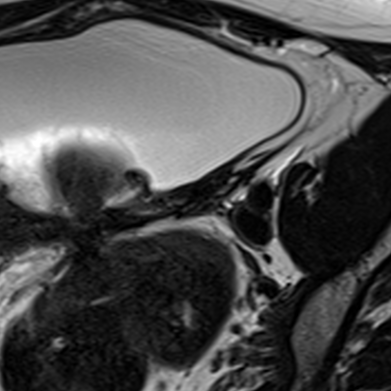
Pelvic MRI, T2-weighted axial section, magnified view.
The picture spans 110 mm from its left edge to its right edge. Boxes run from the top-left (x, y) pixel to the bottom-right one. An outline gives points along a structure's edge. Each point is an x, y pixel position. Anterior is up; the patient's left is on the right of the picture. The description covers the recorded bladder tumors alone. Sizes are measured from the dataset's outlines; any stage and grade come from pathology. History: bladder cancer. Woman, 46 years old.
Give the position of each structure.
The bladder tumor is seen at box (125, 167) to (153, 199).
There is a bladder tumor, 11 x 7 mm on this image.
Pathology recorded a low-grade, non-muscle-invasive tumor (pTa).